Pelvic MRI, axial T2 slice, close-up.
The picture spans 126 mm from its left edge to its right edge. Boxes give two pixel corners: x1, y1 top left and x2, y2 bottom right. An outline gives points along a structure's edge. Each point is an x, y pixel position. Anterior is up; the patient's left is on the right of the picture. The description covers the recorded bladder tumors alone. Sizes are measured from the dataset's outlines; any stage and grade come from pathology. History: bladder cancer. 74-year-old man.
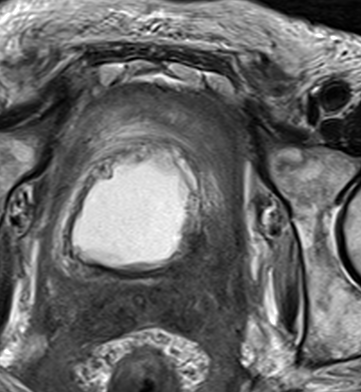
The tumor is seen at outline 189,192 194,192 198,198 201,232 200,241 196,250 187,260 176,266 169,266 167,255 174,250 182,239 183,228 189,219 189,216 183,210 183,207 187,205.
There is a tumor, 2.8 x 1.0 cm on this image.
Pathology: muscle-invasive bladder cancer, pT4, high grade.